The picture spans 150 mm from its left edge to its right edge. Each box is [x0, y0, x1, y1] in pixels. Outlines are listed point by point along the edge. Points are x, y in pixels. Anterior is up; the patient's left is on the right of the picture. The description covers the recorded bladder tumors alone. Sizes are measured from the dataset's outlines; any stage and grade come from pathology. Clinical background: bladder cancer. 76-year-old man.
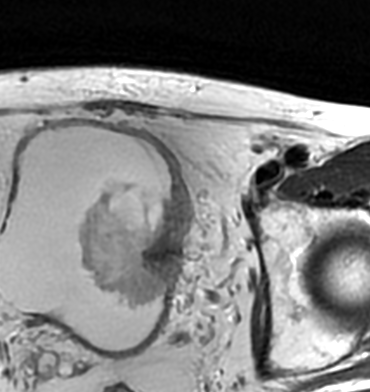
Pelvic MRI, axial T2 slice, close-up.
There is a bladder tumor, 5.8 x 4.2 cm on this image.
The bladder tumor is seen at outline 172,170 194,214 177,267 167,288 144,302 123,302 116,290 101,288 85,267 78,241 85,219 106,186 130,181 146,194 148,219 155,227 174,191.
Pathology: muscle-invasive bladder cancer, pT2, high grade.